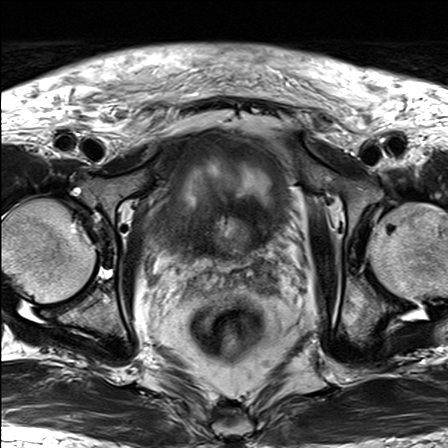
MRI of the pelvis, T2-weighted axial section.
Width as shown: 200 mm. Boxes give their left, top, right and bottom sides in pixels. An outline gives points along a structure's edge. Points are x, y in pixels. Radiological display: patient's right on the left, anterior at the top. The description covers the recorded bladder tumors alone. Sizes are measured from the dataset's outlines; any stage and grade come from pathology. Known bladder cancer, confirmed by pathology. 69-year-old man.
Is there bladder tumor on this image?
There are two recorded tumor areas on this image, sized in this plane. Area 1: 3.7 x 2.0 cm, larger on other slices. Area 2: 1.4 x 1.3 cm to the patient's right of the midline.
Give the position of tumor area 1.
Outline (220, 164) (230, 164) (238, 168) (242, 172) (242, 185) (258, 185) (268, 196) (269, 205) (262, 205) (252, 192) (238, 195) (233, 186) (210, 178) (205, 181) (199, 198) (192, 198) (192, 179) (200, 172) (217, 172).
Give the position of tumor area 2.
Box left=169, top=199, right=191, bottom=227.